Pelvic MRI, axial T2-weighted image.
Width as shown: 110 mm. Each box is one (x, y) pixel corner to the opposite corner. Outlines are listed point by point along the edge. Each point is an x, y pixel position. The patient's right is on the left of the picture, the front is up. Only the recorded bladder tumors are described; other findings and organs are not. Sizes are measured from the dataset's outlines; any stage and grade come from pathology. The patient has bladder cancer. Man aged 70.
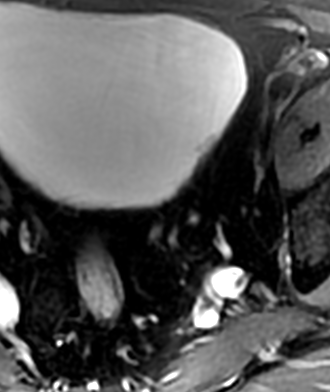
A tumor on the patient's left measures 9 x 4 mm in this plane. It is larger on other slices.
Tumor: box (197, 135) to (219, 155).